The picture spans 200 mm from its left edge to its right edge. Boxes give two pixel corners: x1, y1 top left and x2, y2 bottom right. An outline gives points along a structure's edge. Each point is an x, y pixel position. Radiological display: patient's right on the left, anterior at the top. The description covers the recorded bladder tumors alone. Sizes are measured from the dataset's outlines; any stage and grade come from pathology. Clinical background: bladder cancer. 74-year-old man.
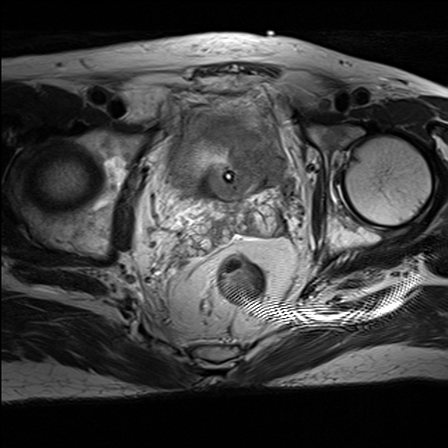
Bladder MRI, T2-weighted axial section, whole slice.
A bladder tumor to the patient's left of the midline measures 3.0 x 2.1 cm in this plane.
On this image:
- Bladder tumor: outline 247,137 265,137 280,153 287,163 287,174 280,181 263,185 255,175 226,160 226,153
Pathology: muscle-invasive bladder cancer, pT4, high grade.